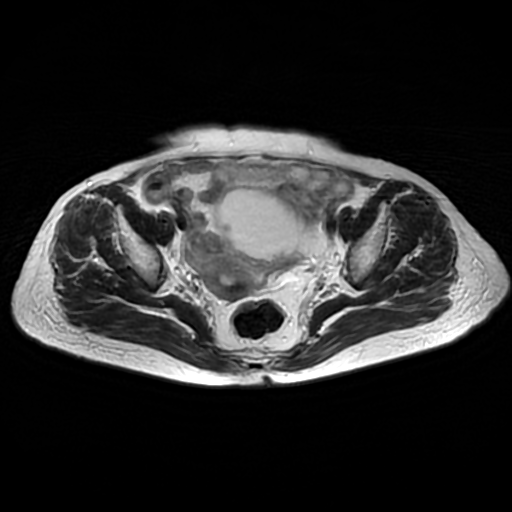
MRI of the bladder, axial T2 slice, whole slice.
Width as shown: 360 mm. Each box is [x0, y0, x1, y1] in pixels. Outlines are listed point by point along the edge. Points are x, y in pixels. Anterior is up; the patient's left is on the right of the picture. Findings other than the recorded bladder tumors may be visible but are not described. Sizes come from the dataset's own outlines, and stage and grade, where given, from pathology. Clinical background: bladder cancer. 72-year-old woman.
There is a tumor to the patient's right of the midline, 8 x 5 mm on this image. It is larger on other slices.
The tumor lies at box [223, 225, 231, 232].